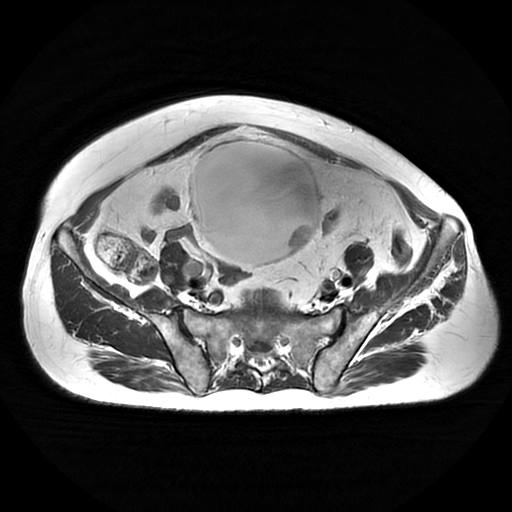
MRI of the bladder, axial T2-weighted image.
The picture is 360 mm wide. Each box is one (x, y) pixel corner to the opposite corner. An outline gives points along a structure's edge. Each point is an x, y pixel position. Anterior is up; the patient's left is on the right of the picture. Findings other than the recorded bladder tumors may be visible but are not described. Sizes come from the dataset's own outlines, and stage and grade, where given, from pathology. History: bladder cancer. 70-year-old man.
There is a tumor to the patient's left of the midline, 26 x 12 mm on this image.
The tumor is seen at box (288, 224) to (313, 254).
Pathology result: pT1, invading subepithelial connective tissue; high grade.